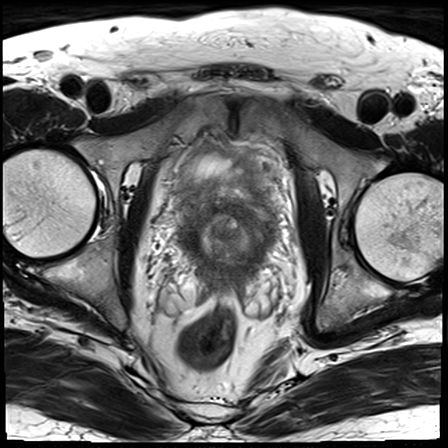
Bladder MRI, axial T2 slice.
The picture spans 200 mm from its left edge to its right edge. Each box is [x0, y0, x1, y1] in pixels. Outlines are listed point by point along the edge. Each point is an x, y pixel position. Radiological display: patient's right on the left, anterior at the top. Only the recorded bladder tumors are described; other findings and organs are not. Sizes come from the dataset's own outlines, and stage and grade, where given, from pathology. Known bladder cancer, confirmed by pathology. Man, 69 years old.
A tumor measures 2.1 x 1.5 cm in this plane. Its largest section is on another slice.
The tumor lies at outline 226,217 233,217 240,228 238,249 234,259 214,259 210,255 210,233.